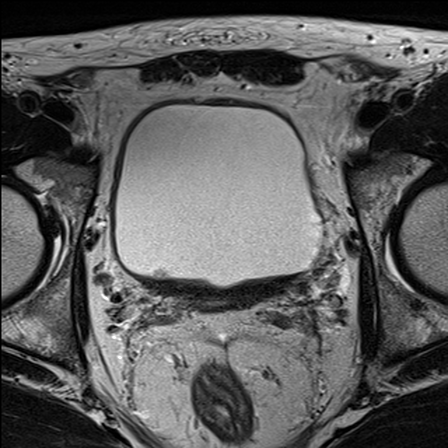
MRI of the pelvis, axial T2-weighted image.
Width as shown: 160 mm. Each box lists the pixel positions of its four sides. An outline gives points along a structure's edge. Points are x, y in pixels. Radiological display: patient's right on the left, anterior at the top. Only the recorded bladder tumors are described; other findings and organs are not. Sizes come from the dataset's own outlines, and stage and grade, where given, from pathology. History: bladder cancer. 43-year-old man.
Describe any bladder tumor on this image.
A mass to the patient's right of the midline measures 6 x 4 mm in this plane.
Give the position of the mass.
Box left=153, top=269, right=168, bottom=279.
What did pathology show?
Pathology recorded a low-grade, non-muscle-invasive tumor (pTa).